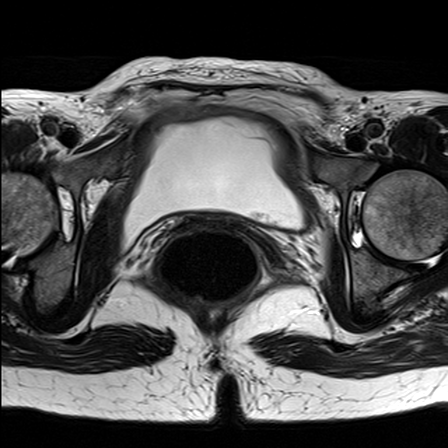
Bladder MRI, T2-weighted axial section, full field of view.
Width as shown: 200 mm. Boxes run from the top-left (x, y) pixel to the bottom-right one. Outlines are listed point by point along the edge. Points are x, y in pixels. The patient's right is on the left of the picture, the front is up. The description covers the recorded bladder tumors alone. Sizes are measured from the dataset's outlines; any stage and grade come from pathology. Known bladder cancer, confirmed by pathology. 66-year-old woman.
There is a bladder mass on the patient's left, 16 x 6 mm on this image.
The bladder mass lies at box (245, 210) to (278, 226).
Pathology result: pTa, non-invasive papillary carcinoma; low grade.